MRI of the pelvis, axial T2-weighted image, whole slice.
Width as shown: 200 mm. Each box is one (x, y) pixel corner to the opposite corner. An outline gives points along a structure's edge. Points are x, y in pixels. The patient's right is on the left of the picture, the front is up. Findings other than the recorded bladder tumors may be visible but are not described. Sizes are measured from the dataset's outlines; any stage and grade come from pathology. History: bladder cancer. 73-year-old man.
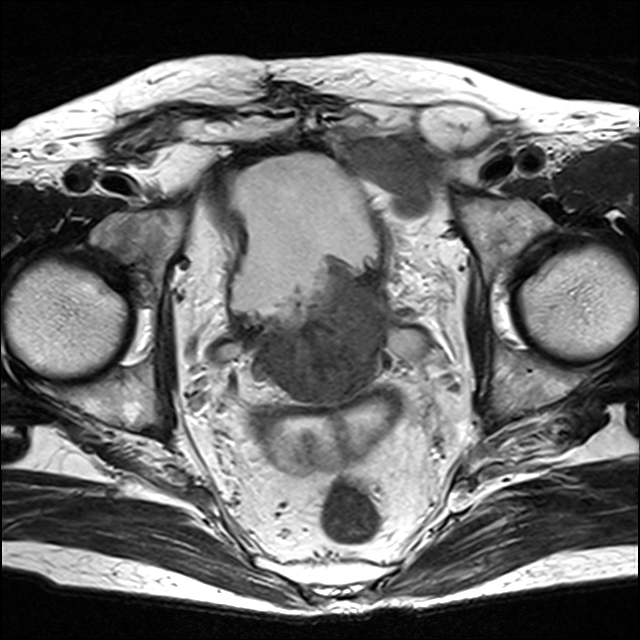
Bladder mass: box (240, 255) to (385, 401).
A bladder mass measures 46 x 46 mm in this plane.
On pathology this was muscle-invasive (T3, invading perivesical tissue) and high grade.